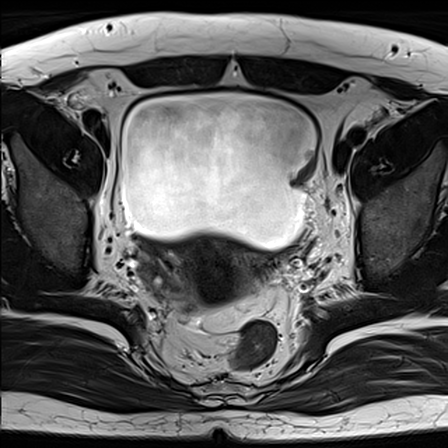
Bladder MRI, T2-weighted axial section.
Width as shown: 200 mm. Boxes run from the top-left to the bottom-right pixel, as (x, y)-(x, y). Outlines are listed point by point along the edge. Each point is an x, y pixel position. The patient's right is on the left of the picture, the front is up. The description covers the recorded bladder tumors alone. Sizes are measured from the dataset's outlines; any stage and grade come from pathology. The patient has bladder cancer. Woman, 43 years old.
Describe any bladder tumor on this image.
A tumor is seen to the patient's left of the midline; it measures 20 x 7 mm on this slice. Its largest section is on another slice.
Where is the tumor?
Outline (308, 149) (312, 149) (314, 154) (312, 165) (307, 170) (308, 174) (300, 184) (301, 188) (290, 186) (289, 182) (290, 179) (297, 174) (298, 168) (307, 163) (305, 151).